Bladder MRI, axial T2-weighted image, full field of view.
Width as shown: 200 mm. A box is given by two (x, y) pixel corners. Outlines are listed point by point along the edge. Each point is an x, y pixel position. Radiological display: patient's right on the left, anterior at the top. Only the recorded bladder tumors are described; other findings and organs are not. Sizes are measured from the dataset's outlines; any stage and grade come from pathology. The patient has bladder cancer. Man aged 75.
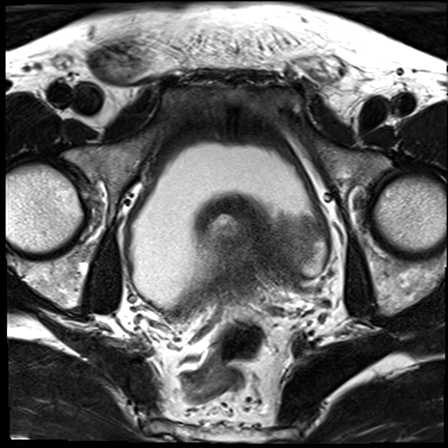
A tumor is seen to the patient's left of the midline; it measures 33 x 23 mm on this slice.
The tumor occupies box (270, 206)-(328, 269).
On pathology this was non-muscle-invasive (Ta, non-invasive papillary carcinoma) and low grade.